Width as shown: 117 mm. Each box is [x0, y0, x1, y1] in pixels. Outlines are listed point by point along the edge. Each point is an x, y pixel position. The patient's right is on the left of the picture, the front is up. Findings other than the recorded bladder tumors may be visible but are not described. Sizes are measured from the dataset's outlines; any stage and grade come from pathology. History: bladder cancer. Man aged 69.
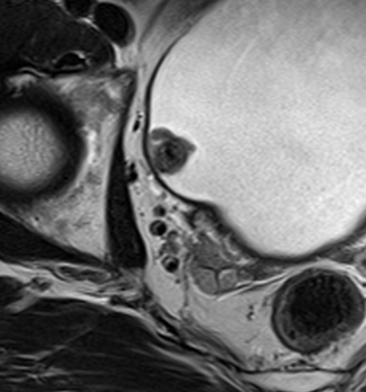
MRI of the pelvis, axial T2 slice, close-up.
There is a tumor on the patient's right, 1.7 x 1.6 cm on this image.
The tumor is seen at box [150, 125, 196, 175].
Pathology recorded a high-grade, non-muscle-invasive tumor (pTa).